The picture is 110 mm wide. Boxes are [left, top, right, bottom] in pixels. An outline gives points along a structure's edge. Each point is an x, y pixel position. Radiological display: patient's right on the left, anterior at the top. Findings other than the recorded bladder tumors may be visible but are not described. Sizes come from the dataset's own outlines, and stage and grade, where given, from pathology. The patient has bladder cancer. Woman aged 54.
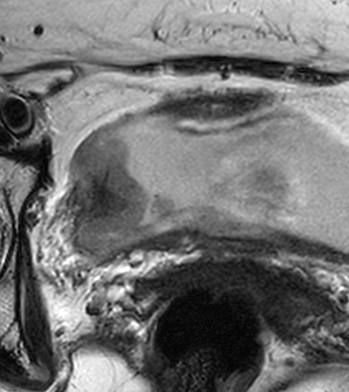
MRI of the bladder, T2-weighted axial section, close-up.
The bladder mass lies at outline 93,138 121,139 124,142 128,149 126,171 147,197 146,212 131,228 152,228 151,238 109,255 91,253 80,243 75,233 80,222 114,214 124,205 100,184 83,182 76,174 71,152 76,146.
A bladder mass is seen on the patient's right; it measures 38 x 31 mm on this slice.
Pathology result: pT2, invading muscle; high grade.